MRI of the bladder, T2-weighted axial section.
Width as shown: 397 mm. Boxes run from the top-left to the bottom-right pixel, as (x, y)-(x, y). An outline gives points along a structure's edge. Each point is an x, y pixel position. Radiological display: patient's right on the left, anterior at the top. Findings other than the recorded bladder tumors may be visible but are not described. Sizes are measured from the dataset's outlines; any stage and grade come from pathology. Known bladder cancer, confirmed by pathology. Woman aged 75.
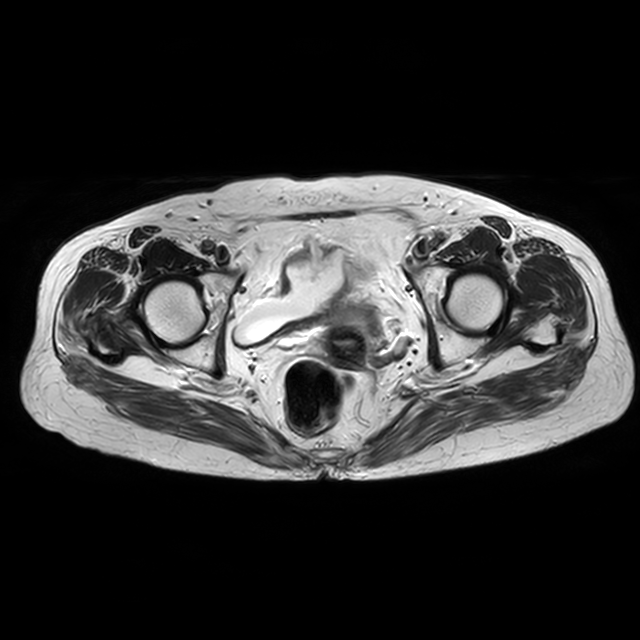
There is a bladder tumor, 26 x 12 mm on this image. This slice lies above its largest section.
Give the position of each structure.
The bladder tumor occupies outline (310, 237) (317, 239) (320, 247) (323, 249) (322, 270) (318, 277) (313, 276) (313, 271) (310, 264) (310, 257) (305, 243) (305, 239).